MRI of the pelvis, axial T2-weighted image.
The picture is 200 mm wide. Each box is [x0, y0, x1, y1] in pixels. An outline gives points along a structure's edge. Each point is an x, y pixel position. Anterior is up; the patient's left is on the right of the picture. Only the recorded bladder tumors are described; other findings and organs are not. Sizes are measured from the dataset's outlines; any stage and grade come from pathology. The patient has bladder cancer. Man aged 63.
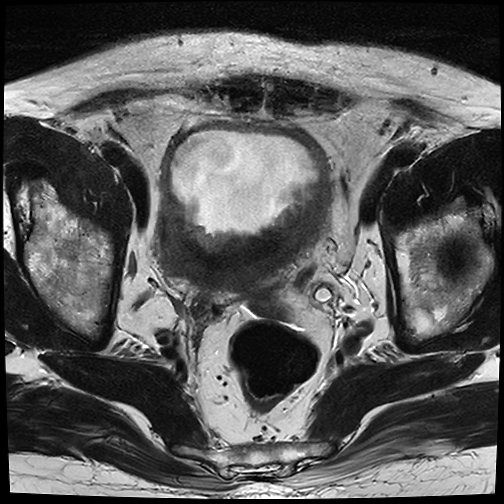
Findings: A tumor measures 7.8 x 5.4 cm in this plane.
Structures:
- Tumor: outline 314,154 329,175 326,216 311,248 281,278 242,292 211,293 163,273 153,251 159,195 171,192 188,202 195,196 198,220 207,231 256,229 282,209 277,199 281,187 303,180
Pathology: muscle-invasive bladder cancer, pT2, high grade.